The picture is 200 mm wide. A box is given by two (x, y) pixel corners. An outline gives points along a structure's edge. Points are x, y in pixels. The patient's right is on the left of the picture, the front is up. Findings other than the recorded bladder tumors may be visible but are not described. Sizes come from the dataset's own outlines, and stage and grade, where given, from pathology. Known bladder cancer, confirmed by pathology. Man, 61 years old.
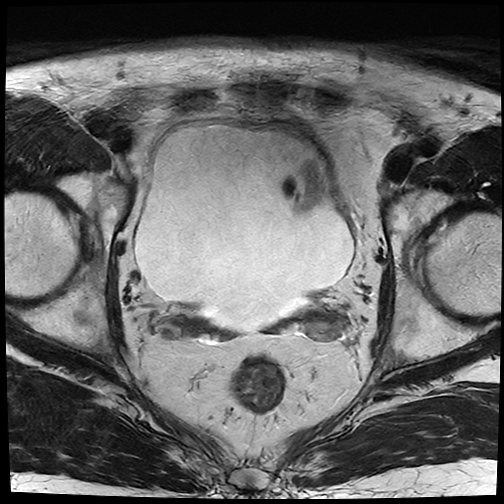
MRI of the bladder, axial T2 slice, whole slice.
There are two recorded tumor areas on this image, sized in this plane. Area 1: 22 x 13 mm to the patient's left of the midline, above its largest section. Area 2: 10 x 6 mm.
Tumor area 1 occupies box (295, 159)-(326, 212).
Tumor area 2 occupies box (282, 175)-(297, 200).